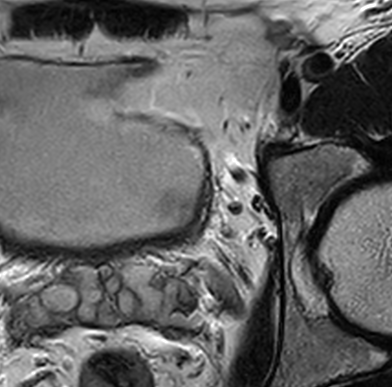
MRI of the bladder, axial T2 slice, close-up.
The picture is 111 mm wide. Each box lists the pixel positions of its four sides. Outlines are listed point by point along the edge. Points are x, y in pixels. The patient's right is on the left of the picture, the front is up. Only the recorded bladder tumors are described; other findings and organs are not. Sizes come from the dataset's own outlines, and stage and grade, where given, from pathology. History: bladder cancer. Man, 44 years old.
A tumor to the patient's left of the midline measures 1.3 x 1.2 cm in this plane.
[{"name": "tumor", "at": "outline (162, 187) (195, 189) (191, 215) (186, 219) (160, 217) (156, 213) (156, 202) (158, 189)"}]
On pathology this was non-muscle-invasive (Ta, non-invasive papillary carcinoma) and low grade.